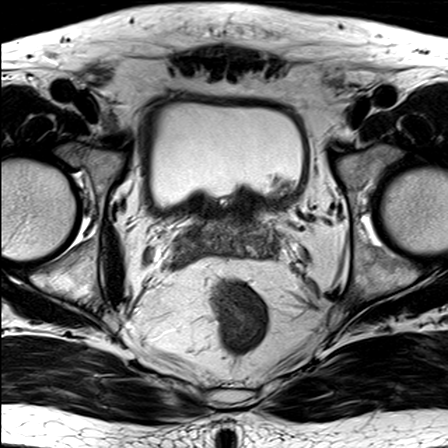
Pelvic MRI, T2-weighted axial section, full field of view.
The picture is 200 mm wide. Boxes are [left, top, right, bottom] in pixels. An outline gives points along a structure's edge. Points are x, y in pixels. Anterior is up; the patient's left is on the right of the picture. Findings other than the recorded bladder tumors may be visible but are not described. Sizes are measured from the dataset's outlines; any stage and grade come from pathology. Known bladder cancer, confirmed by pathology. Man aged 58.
Findings: A bladder mass is seen on the patient's left; it measures 16 x 14 mm on this slice.
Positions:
- Bladder mass: outline 275,171 282,174 280,177 283,181 294,179 294,185 286,198 268,196 262,193 270,192 270,182 266,179 266,174 272,175
Pathology recorded a low-grade, non-muscle-invasive tumor (pTa).